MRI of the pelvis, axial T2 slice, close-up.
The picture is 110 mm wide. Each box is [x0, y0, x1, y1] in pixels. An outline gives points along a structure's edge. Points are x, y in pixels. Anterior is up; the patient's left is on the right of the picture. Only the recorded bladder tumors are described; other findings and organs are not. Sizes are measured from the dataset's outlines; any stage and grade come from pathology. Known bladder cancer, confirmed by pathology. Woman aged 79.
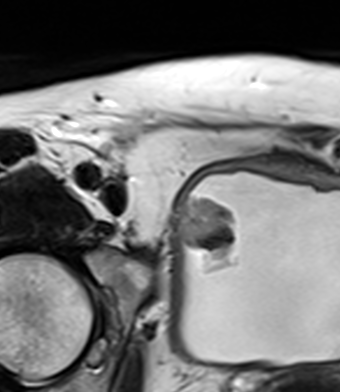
There is a mass to the patient's right of the midline, 28 x 20 mm on this image.
Mass: box [172, 197, 236, 271].
Pathology result: pT1, invading subepithelial connective tissue; high grade.